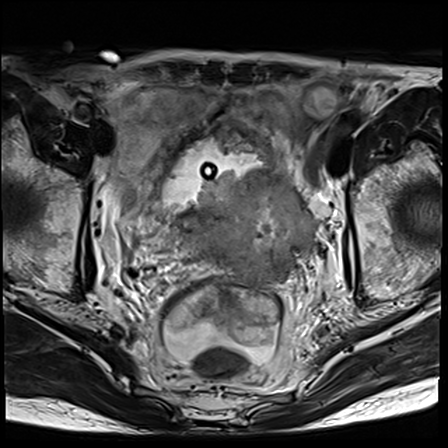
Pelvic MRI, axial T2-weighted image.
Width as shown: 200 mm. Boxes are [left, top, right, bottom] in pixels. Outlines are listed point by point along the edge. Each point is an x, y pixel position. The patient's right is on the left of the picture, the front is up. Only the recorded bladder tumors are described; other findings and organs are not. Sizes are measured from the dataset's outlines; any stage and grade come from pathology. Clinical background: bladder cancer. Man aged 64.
Findings: A tumor measures 8.2 x 7.2 cm in this plane.
Positions:
- Tumor: outline 227,112 248,118 263,130 272,147 286,153 289,174 321,219 308,259 297,261 277,289 249,287 209,262 186,262 164,251 164,227 195,196 200,178 214,179 227,170 241,178 261,163 258,154 219,151 212,125
Pathology recorded a high-grade, muscle-invasive tumor (pT4).